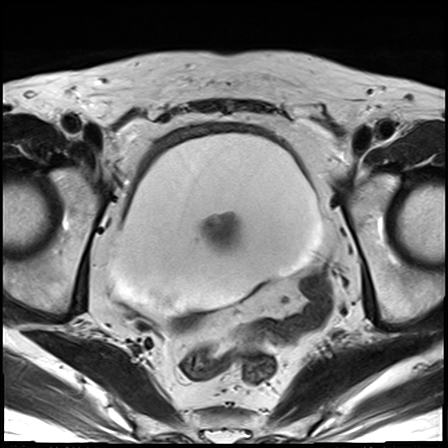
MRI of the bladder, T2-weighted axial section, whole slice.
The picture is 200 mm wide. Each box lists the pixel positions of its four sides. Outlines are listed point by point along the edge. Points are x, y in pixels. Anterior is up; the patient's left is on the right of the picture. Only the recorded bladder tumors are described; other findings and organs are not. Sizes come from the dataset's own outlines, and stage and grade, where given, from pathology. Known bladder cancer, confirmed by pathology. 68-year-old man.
A bladder tumor on the patient's right measures 16 x 11 mm in this plane. Its largest section is on another slice.
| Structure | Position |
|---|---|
| bladder tumor | outline (158, 290) (175, 291) (179, 297) (177, 303) (168, 310) (156, 311) (149, 308) (149, 300) (151, 293) |